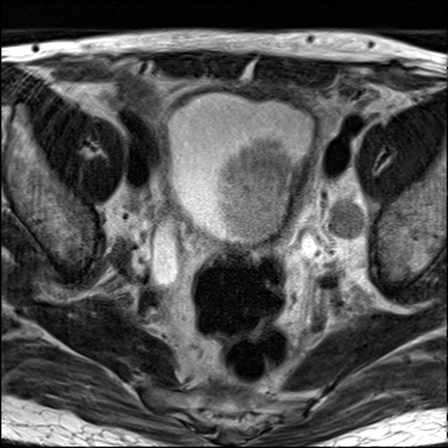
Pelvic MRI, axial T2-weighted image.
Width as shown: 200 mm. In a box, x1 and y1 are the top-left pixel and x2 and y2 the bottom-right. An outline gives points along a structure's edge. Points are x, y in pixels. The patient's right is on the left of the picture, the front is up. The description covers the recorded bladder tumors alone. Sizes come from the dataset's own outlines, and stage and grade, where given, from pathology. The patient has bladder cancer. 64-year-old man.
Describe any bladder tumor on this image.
A mass is seen; it measures 5.0 x 3.6 cm on this slice.
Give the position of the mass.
Box x1=216 y1=137 x2=303 y2=241.
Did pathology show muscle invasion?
Recorded pathology: muscle-invasive, T3.